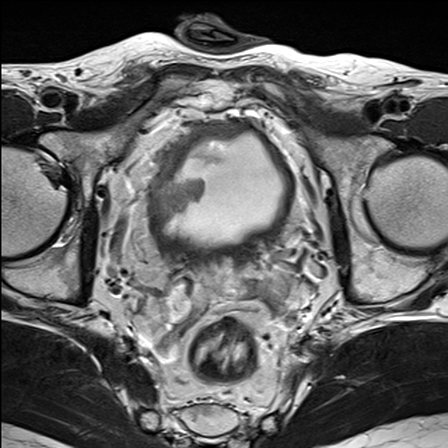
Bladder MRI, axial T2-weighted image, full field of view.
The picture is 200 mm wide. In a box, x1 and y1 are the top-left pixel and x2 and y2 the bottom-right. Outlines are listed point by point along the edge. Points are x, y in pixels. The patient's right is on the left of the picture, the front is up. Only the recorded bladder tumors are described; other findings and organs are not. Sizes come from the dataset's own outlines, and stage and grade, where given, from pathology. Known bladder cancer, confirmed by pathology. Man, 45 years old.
Findings: A bladder tumor to the patient's right of the midline measures 31 x 17 mm in this plane.
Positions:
- Bladder tumor: box x1=154 y1=178 x2=205 y2=227
On pathology this was non-muscle-invasive (T1, invading subepithelial connective tissue) and low grade.